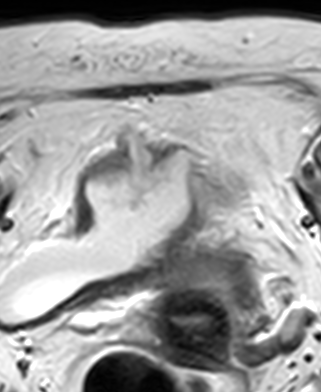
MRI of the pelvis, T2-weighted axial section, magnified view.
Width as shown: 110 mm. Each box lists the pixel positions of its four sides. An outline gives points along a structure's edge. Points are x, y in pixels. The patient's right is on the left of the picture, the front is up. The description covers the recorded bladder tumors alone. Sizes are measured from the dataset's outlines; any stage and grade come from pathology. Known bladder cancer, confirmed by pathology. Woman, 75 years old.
A bladder tumor measures 26 x 12 mm in this plane. Its largest section is on another slice.
[{"name": "bladder tumor", "at": "outline (129, 129) (142, 133) (147, 147) (153, 151) (151, 189) (144, 201) (134, 200) (134, 191) (129, 178) (129, 165) (120, 140) (120, 133)"}]